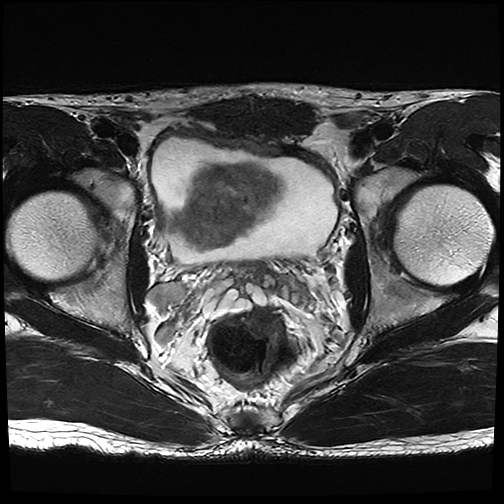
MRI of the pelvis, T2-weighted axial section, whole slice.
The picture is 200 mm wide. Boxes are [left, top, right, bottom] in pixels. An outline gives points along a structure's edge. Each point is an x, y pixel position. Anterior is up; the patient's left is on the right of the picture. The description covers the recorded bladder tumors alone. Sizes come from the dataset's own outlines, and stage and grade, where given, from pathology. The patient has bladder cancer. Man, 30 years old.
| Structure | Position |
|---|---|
| bladder tumor | box [168, 189, 244, 251] |
A bladder tumor on the patient's right measures 3.1 x 2.5 cm in this plane.
Recorded pathology: muscle-invasive, T3.